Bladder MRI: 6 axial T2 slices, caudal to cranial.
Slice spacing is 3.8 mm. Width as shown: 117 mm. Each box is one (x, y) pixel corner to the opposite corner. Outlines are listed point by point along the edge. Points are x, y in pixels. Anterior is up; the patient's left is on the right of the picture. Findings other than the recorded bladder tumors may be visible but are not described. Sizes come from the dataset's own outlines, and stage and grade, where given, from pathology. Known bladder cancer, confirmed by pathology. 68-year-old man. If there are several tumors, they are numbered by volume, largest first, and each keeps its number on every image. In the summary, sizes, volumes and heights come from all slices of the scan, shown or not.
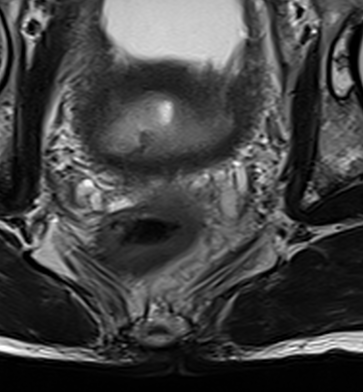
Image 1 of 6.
The slice passes just below the recorded tumor.
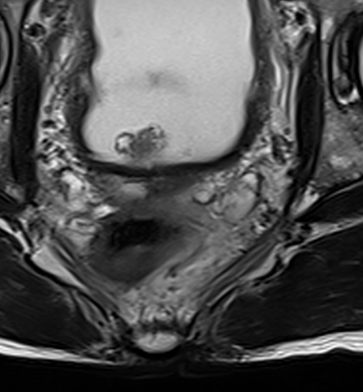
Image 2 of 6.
A bladder mass measures 18 x 12 mm in this plane. Position: bladder mass box (114, 124) to (169, 163).
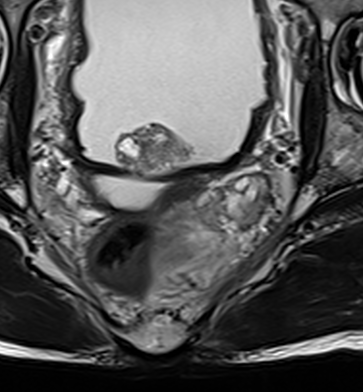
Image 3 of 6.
A bladder mass is seen; it measures 27 x 18 mm on this slice. Position: bladder mass box (114, 122) to (196, 173).
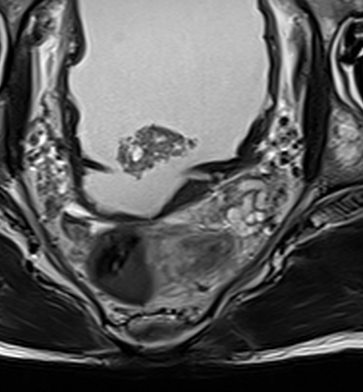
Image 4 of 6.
A bladder mass measures 28 x 18 mm in this plane. Position: bladder mass box (114, 124) to (196, 182).
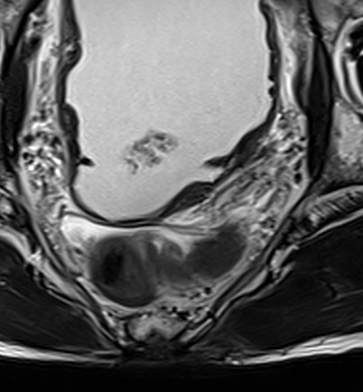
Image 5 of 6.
A bladder mass measures 22 x 13 mm in this plane. Position: bladder mass box (120, 129) to (181, 175).
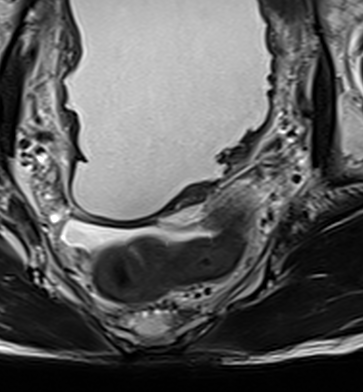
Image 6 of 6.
This image lies above the recorded tumor.
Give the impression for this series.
- A single bladder tumor is recorded.
- The tumor: 27 x 18 x 15 mm, about 4 mL; largest cross-section at or near image 3.
- Recorded pathology: non-muscle-invasive, Ta.